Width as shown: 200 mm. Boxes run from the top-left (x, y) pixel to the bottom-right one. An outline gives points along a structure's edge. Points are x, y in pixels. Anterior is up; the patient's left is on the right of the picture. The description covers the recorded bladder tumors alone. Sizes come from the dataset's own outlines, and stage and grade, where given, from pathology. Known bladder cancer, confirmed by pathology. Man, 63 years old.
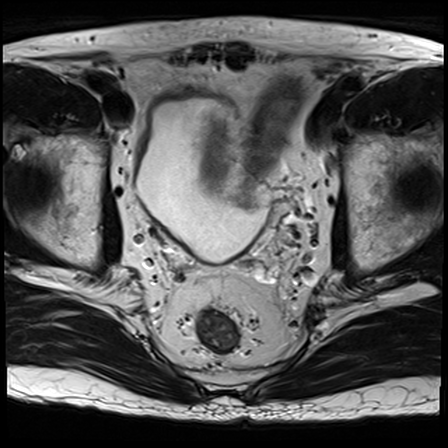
MRI of the bladder, T2-weighted axial section, full field of view.
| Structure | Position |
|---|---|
| bladder tumor | box (223, 178) to (259, 213) |
A bladder tumor measures 19 x 16 mm in this plane. It is larger on other slices.